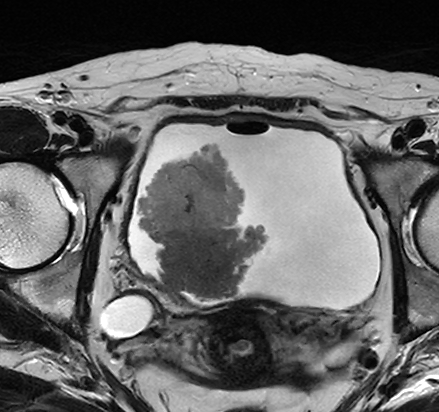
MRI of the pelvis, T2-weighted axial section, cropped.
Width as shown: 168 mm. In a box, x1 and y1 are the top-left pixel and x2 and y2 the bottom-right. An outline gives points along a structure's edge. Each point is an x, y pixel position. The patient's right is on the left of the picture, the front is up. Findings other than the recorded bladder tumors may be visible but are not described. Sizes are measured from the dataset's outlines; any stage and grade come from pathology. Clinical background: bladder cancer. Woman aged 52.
A mass measures 6.1 x 5.2 cm in this plane.
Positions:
- Mass: outline 208,142 230,163 245,195 239,222 259,222 268,239 237,295 205,301 161,281 161,251 134,211 156,168
Pathology recorded a high-grade, muscle-invasive tumor (pT2).